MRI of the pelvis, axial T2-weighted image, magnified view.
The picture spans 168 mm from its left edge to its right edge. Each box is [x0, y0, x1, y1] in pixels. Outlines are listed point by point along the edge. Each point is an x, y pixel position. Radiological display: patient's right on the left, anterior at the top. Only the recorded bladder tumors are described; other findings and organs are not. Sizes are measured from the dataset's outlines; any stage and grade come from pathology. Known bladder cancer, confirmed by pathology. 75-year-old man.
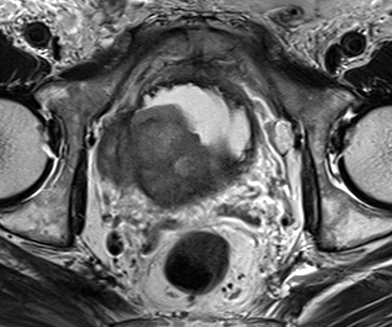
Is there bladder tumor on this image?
A mass measures 62 x 44 mm in this plane.
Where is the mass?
Box [96, 103, 239, 206].
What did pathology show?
On pathology this was muscle-invasive (T2, invading muscle) and high grade.